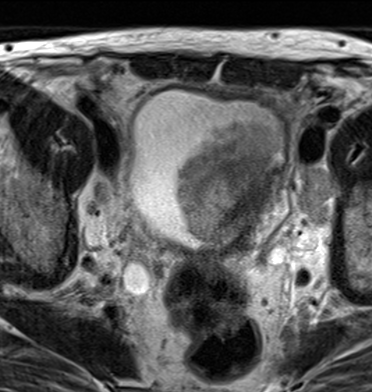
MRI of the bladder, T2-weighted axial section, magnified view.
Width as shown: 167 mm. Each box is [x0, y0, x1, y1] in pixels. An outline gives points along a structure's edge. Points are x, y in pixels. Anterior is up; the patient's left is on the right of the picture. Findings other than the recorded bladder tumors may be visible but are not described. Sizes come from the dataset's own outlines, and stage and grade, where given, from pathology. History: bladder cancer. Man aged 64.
[{"name": "mass", "at": "outline 245,119 262,121 282,135 273,170 258,187 251,219 234,244 201,241 174,202 176,171 212,131"}]
There is a mass, 62 x 41 mm on this image.
On pathology this was muscle-invasive (T3, invading perivesical tissue) and high grade.